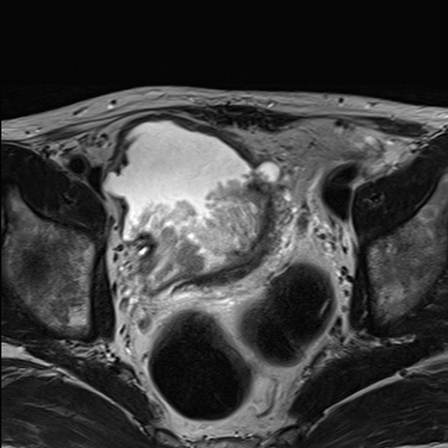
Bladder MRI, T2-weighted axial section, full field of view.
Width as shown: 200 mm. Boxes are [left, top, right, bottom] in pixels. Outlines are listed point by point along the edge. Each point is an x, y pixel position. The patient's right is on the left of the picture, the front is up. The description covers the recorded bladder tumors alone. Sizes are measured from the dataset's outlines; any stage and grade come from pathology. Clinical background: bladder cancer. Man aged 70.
Findings: A mass measures 74 x 48 mm in this plane.
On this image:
- Mass: box [123, 169, 271, 289]
Pathology result: pTa, non-invasive papillary carcinoma; high grade.